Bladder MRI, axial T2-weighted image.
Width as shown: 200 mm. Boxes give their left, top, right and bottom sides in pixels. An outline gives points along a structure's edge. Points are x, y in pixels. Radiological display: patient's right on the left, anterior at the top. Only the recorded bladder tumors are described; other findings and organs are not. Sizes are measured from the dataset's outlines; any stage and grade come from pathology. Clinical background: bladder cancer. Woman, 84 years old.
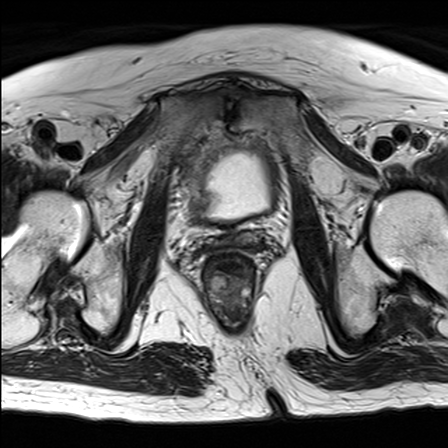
Two tumor areas are recorded; sizes are in this plane. Area 1: 13 x 10 mm, largest section on another slice. Area 2: 8 x 5 mm.
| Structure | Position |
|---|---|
| tumor area 1 | box left=202, top=188, right=222, bottom=215 |
| tumor area 2 | box left=203, top=171, right=213, bottom=185 |